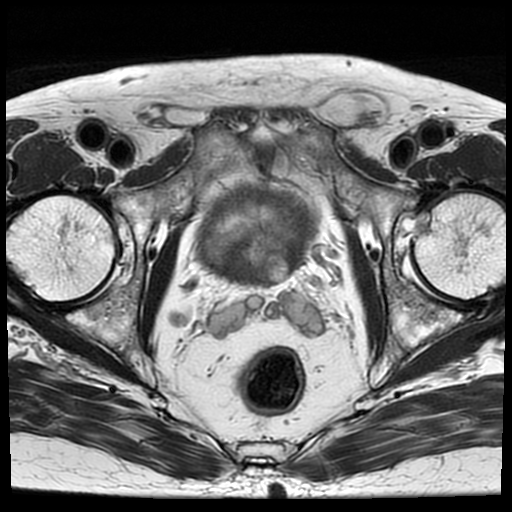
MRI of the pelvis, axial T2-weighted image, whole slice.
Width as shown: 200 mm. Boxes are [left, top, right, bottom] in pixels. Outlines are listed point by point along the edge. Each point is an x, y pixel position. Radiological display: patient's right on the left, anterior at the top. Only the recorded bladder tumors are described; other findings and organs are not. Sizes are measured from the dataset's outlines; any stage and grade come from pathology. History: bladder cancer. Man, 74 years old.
A bladder tumor measures 2.1 x 1.3 cm in this plane. Its largest section is on another slice.
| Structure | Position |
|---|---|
| bladder tumor | outline 236,222 246,222 249,228 238,241 228,246 226,262 220,267 216,266 205,253 207,235 211,230 222,230 |